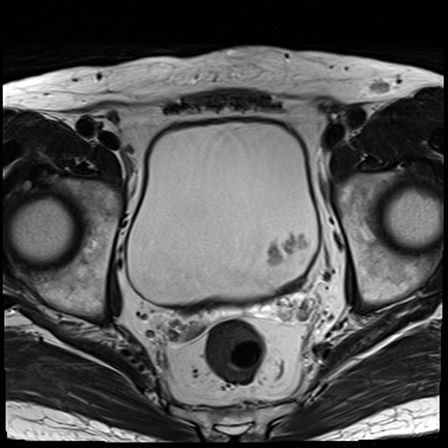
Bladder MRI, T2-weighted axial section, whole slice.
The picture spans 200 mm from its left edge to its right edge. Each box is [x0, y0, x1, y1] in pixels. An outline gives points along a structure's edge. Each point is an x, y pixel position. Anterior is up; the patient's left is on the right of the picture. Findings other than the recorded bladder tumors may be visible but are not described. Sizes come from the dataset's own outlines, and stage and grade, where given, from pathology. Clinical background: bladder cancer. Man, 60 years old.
There are two recorded tumor areas on this image, sized in this plane. Area 1: 1.3 x 1.1 cm on the patient's left, larger on other slices. Area 2: 1.1 x 0.7 cm on the patient's left.
Structures:
- Tumor area 1: box [281, 230, 310, 254]
- Tumor area 2: box [267, 239, 282, 264]